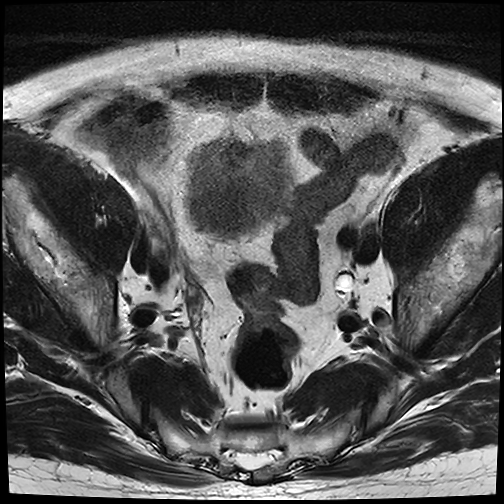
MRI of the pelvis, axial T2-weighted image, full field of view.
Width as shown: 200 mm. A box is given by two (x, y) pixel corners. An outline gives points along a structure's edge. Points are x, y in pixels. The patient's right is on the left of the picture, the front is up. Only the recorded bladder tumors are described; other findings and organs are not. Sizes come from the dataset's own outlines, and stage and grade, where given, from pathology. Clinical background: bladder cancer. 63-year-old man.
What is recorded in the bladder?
A mass is seen; it measures 49 x 42 mm on this slice.
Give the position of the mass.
Outline (269, 136) (281, 136) (286, 146) (289, 194) (281, 213) (245, 233) (205, 232) (188, 204) (188, 166) (196, 150) (215, 138).
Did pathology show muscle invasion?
Pathology recorded a high-grade, muscle-invasive tumor (pT2).